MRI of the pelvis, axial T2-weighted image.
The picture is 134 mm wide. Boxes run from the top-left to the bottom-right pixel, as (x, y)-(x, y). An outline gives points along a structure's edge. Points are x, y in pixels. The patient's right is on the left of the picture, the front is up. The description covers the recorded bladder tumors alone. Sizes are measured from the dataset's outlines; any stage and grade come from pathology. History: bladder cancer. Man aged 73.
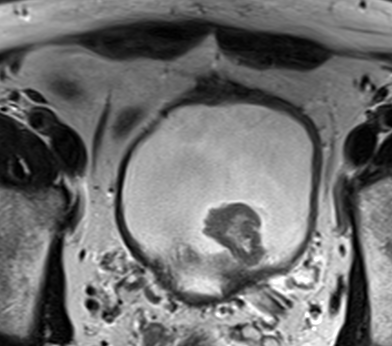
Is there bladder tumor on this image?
A bladder mass is seen; it measures 28 x 19 mm on this slice.
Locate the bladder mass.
Box (202, 201)-(271, 265).
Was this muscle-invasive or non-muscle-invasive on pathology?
Pathology result: pT1, invading subepithelial connective tissue; high grade.